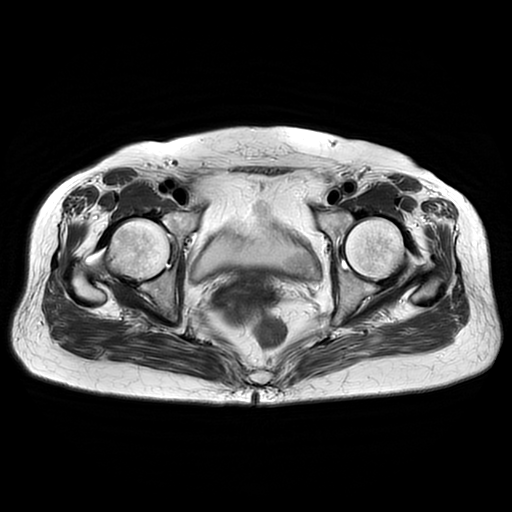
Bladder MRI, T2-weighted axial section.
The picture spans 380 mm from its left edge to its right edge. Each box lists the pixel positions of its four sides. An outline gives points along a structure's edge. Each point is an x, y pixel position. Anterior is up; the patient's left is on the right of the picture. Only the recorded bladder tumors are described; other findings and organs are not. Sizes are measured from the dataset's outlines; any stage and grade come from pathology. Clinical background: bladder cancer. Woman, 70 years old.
A bladder mass is seen on the patient's left; it measures 26 x 20 mm on this slice.
Structures:
- Bladder mass: outline (296, 252) (304, 252) (314, 260) (315, 271) (312, 275) (295, 276) (283, 264) (282, 261) (286, 256)
Pathology recorded a high-grade, non-muscle-invasive tumor (pTa).